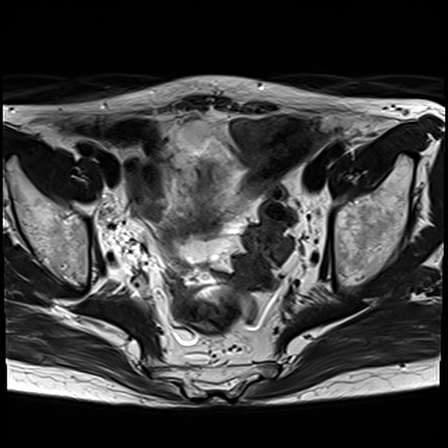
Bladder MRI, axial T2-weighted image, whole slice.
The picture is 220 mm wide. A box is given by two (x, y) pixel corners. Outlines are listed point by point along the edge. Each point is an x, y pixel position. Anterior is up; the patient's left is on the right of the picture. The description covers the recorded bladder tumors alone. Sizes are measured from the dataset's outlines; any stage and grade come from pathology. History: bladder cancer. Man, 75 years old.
A bladder mass is seen; it measures 45 x 30 mm on this slice.
The bladder mass occupies outline (202, 154) (210, 154) (221, 161) (230, 174) (228, 185) (219, 203) (224, 228) (216, 235) (171, 235) (167, 226) (185, 196) (192, 168).
Pathology result: pT3, invading perivesical tissue; high grade.